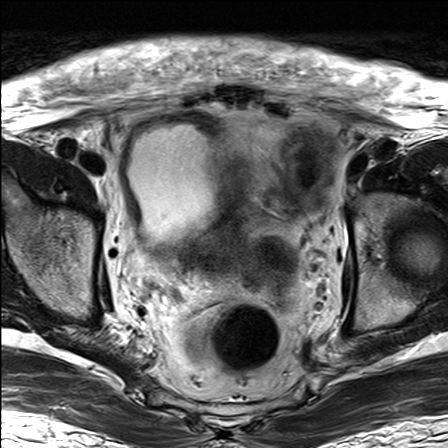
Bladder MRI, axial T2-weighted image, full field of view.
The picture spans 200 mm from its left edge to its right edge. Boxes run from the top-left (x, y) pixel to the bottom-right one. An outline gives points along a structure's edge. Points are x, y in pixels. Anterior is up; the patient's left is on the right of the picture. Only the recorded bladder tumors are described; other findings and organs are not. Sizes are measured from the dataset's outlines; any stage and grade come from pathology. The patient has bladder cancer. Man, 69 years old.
Findings: Two tumor areas are recorded; sizes are in this plane. Area 1: 26 x 7 mm on the patient's right, larger on other slices. Area 2: 4 x 4 mm on the patient's right.
Structures:
- Tumor area 1: outline 206,213 212,213 212,220 206,226 189,234 186,231 184,235 174,241 160,237 160,231 168,230 171,226 182,228 186,226 186,220
- Tumor area 2: box (160, 211) to (166, 219)